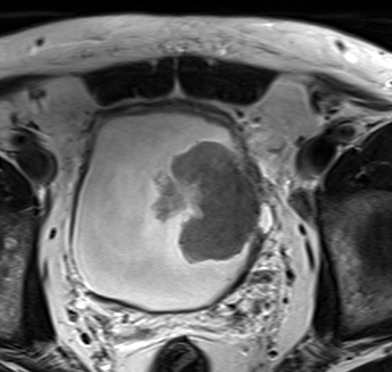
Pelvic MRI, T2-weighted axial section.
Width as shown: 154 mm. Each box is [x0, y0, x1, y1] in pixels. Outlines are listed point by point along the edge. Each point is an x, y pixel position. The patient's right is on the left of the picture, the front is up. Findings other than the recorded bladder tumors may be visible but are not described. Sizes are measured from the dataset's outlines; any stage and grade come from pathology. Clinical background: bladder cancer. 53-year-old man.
There is a mass, 49 x 46 mm on this image.
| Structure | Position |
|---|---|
| mass | outline 197,141 232,151 262,200 254,235 240,254 191,264 178,246 184,214 157,219 149,210 156,192 148,178 154,170 168,173 173,157 |
Pathology result: pT2, invading muscle; high grade.